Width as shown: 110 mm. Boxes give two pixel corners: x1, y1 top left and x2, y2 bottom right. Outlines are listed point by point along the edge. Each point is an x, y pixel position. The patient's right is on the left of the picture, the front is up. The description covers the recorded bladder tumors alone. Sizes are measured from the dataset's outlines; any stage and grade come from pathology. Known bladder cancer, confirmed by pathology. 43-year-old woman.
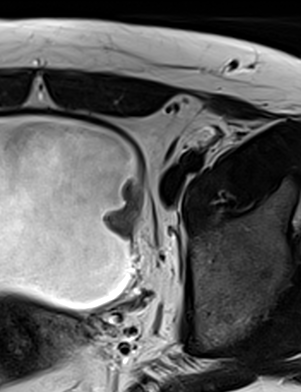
Pelvic MRI, axial T2 slice, close-up.
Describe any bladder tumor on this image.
There is a mass on the patient's left, 23 x 12 mm on this image.
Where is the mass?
Outline 124,179 132,179 132,199 129,209 122,216 129,225 129,239 125,240 108,232 101,218 107,209 119,209 124,204 124,197 120,194.
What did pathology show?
Recorded pathology: muscle-invasive, T2.